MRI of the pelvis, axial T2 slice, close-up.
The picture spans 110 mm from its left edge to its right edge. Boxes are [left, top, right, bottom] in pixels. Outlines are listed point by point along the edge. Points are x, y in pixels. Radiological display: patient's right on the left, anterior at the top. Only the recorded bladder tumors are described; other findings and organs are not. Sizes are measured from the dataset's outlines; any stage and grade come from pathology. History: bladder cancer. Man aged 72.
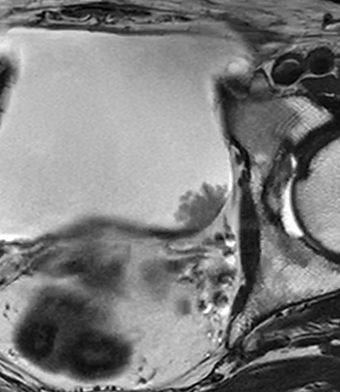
Bladder mass: box [173, 181, 229, 234].
There is a bladder mass to the patient's left of the midline, 22 x 14 mm on this image.
Pathology recorded a low-grade, non-muscle-invasive tumor (pTa).